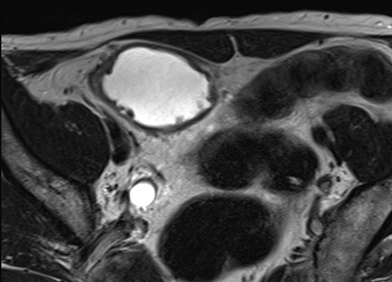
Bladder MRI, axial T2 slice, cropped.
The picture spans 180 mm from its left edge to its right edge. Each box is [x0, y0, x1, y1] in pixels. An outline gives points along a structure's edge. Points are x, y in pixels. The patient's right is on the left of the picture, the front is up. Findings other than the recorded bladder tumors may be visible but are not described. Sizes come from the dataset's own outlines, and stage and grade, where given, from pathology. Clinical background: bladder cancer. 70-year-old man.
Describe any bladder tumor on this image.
Three tumor areas are recorded; sizes are in this plane. Area 1: 6 x 5 mm, largest section on another slice. Area 2: 6 x 5 mm on the patient's right. Area 3: 6 x 3 mm, largest section on another slice. Some of the recorded areas overlap.
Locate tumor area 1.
Box [194, 99, 205, 109].
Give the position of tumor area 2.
Box [174, 114, 182, 124].
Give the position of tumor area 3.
Box [198, 99, 204, 110].